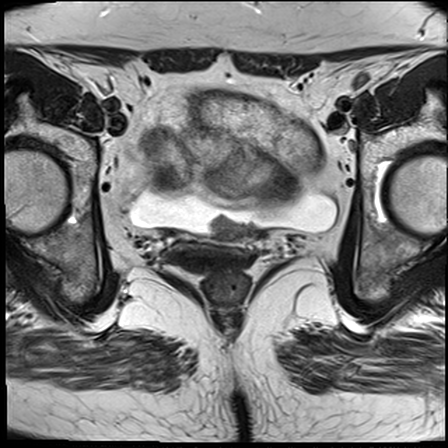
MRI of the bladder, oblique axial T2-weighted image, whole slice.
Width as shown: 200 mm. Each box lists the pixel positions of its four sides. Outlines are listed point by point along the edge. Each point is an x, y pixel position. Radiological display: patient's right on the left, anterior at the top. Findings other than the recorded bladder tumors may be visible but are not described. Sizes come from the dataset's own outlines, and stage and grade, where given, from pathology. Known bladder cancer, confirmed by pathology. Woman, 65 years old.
There is a bladder tumor, 23 x 11 mm on this image.
The bladder tumor is seen at box left=209, top=213, right=259, bottom=236.
Recorded pathology: non-muscle-invasive, T1.